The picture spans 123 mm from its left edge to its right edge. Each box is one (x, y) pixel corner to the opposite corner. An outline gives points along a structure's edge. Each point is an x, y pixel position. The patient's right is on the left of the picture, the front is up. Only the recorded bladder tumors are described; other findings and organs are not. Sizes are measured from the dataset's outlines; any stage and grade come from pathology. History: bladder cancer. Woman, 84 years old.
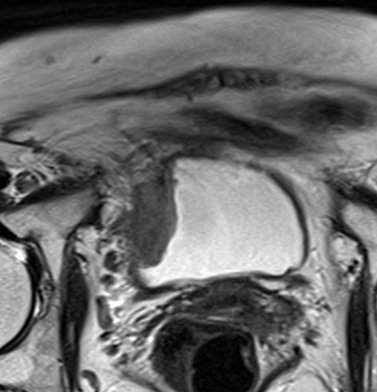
Bladder MRI, T2-weighted axial section, close-up.
There is a bladder mass to the patient's right of the midline, 3.6 x 1.4 cm on this image.
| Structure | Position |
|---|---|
| bladder mass | box (138, 163) to (179, 267) |
Recorded pathology: muscle-invasive, T3.